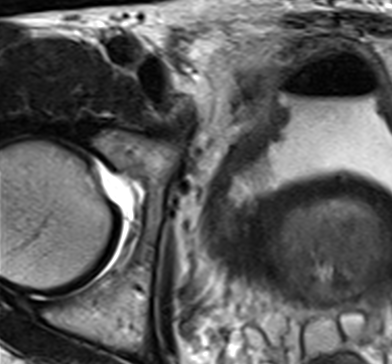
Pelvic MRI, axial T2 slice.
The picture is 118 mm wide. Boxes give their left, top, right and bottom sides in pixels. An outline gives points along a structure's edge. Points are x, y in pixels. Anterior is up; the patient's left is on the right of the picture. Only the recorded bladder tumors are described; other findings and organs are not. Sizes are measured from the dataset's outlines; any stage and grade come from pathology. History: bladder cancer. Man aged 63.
A tumor to the patient's right of the midline measures 1.4 x 0.9 cm in this plane. This slice lies below its largest section.
Tumor: box left=240, top=151, right=270, bottom=196.